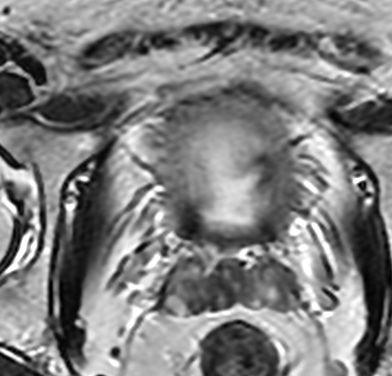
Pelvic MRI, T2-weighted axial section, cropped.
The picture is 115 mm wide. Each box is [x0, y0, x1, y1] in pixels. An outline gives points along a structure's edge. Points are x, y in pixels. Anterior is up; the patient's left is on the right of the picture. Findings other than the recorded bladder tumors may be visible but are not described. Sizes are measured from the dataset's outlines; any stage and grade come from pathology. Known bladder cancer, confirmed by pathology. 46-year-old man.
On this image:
- Bladder mass: outline 263,133 272,133 289,159 289,186 274,203 267,221 248,212 252,175 243,157 245,142
There is a bladder mass, 2.7 x 1.5 cm on this image.
Pathology recorded a high-grade, muscle-invasive tumor (pT4).